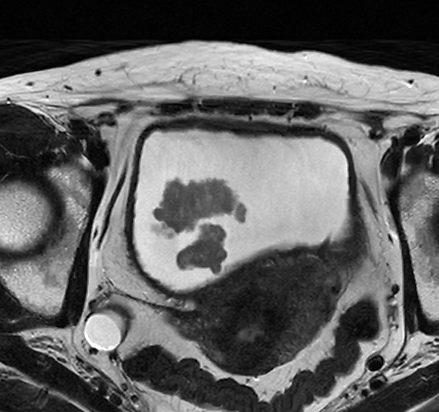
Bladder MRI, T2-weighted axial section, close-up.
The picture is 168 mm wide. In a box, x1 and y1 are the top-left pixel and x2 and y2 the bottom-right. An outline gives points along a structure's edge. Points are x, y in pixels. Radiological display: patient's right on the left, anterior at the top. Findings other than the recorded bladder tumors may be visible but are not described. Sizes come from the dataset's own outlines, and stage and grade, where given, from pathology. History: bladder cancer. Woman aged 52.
The mass is seen at outline 206,177 224,179 247,210 239,224 224,215 215,217 225,228 223,244 228,252 226,268 218,273 177,266 178,250 197,239 199,231 194,228 166,236 164,231 158,231 158,222 153,218 167,180.
There is a mass, 41 x 35 mm on this image. This slice lies above its largest section.